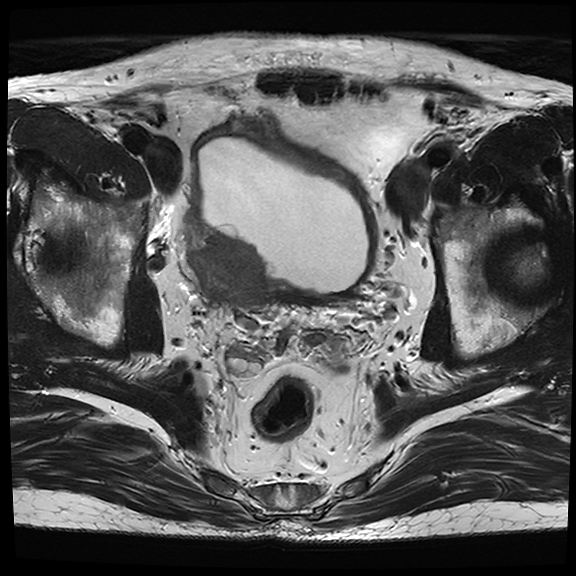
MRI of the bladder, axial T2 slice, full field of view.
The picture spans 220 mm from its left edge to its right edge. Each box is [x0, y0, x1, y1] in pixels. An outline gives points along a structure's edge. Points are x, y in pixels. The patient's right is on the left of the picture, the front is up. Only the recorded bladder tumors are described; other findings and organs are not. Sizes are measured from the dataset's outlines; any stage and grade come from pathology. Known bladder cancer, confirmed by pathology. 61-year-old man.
Findings: There is a tumor to the patient's right of the midline, 50 x 27 mm on this image.
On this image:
- Tumor: outline 194,218 207,225 235,228 257,248 265,275 283,278 299,292 270,304 212,296 198,283 186,254 188,224
Pathology recorded a high-grade, muscle-invasive tumor (pT3).